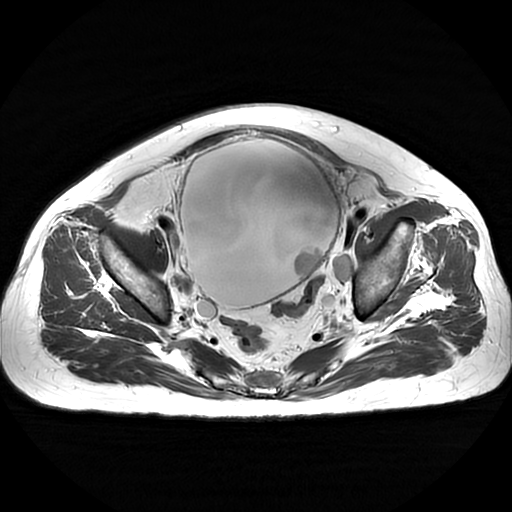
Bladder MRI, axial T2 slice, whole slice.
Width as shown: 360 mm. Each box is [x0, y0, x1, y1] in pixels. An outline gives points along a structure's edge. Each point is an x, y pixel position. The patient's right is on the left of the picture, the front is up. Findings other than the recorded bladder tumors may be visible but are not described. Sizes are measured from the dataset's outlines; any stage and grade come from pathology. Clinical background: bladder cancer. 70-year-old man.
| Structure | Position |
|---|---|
| bladder tumor | outline 315,248 318,248 321,252 321,256 311,271 304,278 300,279 301,275 297,274 294,270 294,262 301,251 313,255 |
A bladder tumor on the patient's left measures 26 x 15 mm in this plane.
Recorded pathology: non-muscle-invasive, T1.